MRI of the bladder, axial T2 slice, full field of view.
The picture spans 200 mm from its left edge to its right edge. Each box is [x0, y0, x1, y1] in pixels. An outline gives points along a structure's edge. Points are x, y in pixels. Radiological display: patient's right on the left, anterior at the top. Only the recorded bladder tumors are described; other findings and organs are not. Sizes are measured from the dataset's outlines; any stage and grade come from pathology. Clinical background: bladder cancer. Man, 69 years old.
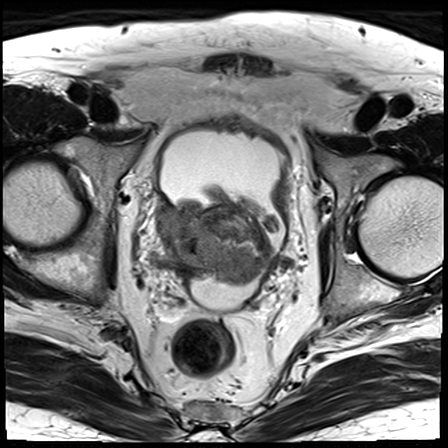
There is a bladder tumor, 6.0 x 5.3 cm on this image.
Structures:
- Bladder tumor: box [151, 182, 279, 285]
Pathology result: pT2, invading muscle; high grade.